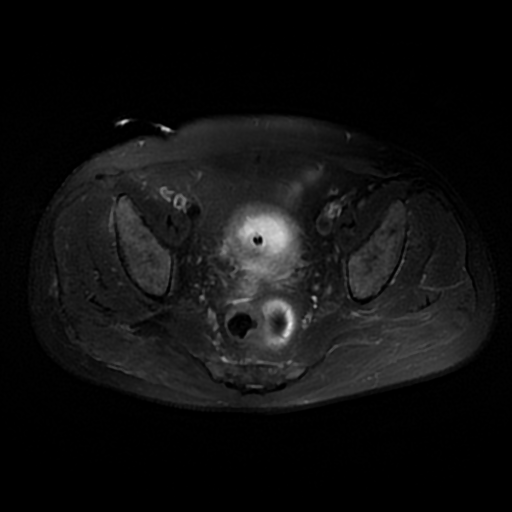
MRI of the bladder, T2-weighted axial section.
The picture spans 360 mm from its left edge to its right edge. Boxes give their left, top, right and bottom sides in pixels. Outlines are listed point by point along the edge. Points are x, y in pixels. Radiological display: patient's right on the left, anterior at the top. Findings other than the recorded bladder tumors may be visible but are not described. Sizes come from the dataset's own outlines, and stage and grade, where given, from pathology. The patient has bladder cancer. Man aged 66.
Findings: A tumor is seen on the patient's left; it measures 3.0 x 1.6 cm on this slice. This slice lies above its largest section.
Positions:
- Tumor: outline (294, 237) (300, 239) (300, 245) (288, 272) (274, 272) (270, 267) (272, 258) (279, 248)